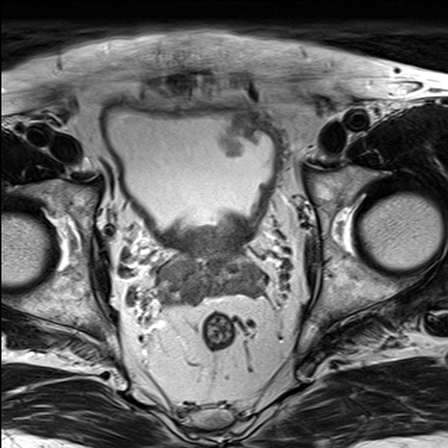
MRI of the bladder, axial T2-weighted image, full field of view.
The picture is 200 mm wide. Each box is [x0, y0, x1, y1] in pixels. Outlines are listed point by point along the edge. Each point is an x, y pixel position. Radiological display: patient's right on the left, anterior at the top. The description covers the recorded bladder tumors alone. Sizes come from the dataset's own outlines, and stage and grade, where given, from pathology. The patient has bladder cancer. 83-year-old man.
There are two recorded tumor areas on this image, sized in this plane. Area 1: 22 x 17 mm. Area 2: 14 x 10 mm. Some of the recorded areas overlap.
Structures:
- Tumor area 1: box [217, 115, 258, 157]
- Tumor area 2: box [218, 134, 244, 156]